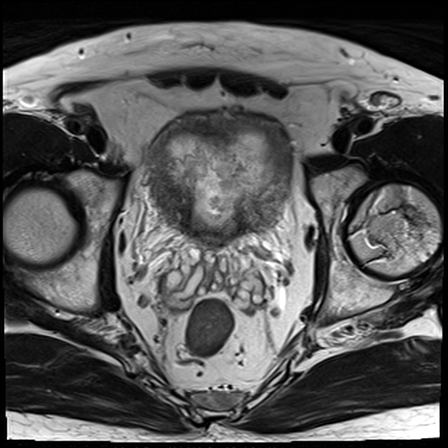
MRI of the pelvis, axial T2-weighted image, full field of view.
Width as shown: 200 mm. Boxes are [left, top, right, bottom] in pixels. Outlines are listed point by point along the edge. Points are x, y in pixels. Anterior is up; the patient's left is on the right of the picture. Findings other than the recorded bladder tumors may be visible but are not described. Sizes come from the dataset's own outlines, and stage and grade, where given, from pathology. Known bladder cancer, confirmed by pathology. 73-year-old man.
Findings: A bladder mass is seen; it measures 8 x 7 mm on this slice. Its largest section is on another slice.
Structures:
- Bladder mass: box [207, 195, 222, 210]